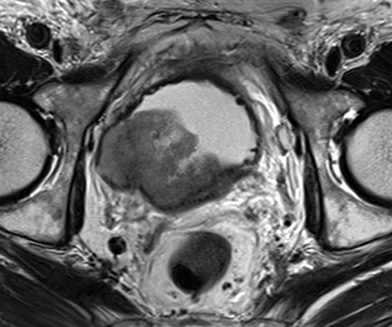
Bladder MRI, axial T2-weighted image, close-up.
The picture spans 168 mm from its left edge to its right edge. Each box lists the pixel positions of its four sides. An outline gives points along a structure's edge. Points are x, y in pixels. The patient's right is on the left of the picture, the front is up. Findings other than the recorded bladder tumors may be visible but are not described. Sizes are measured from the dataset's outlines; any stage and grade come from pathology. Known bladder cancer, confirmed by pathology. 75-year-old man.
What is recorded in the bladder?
A tumor is seen; it measures 66 x 42 mm on this slice.
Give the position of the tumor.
Box left=93, top=109, right=245, bottom=204.
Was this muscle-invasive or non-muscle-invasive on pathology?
Recorded pathology: muscle-invasive, T2.